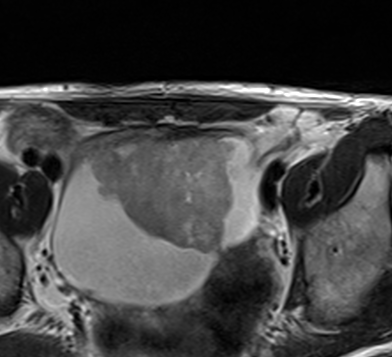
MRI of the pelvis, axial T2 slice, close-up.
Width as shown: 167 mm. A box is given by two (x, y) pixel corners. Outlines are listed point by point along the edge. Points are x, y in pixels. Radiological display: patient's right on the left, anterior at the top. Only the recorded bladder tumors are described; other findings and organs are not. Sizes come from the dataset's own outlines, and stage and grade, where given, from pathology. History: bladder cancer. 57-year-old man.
There are two recorded tumor areas on this image, sized in this plane. Area 1: 62 x 55 mm. Area 2: 22 x 18 mm to the patient's right of the midline, below its largest section.
[{"name": "tumor area 1", "at": "box (115, 132)-(233, 251)"}, {"name": "tumor area 2", "at": "box (90, 148)-(126, 196)"}]
Pathology, the same for each: muscle-invasive, pT2, low grade.